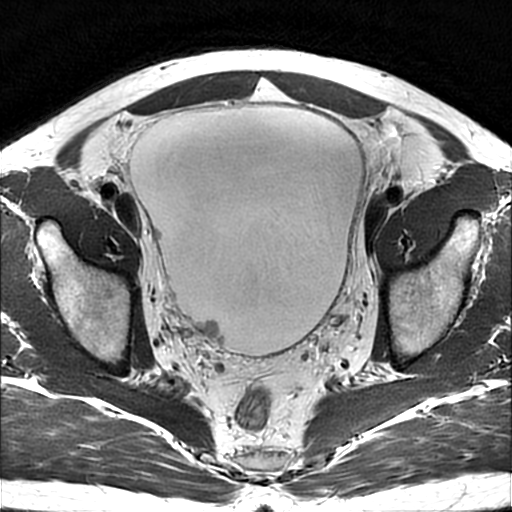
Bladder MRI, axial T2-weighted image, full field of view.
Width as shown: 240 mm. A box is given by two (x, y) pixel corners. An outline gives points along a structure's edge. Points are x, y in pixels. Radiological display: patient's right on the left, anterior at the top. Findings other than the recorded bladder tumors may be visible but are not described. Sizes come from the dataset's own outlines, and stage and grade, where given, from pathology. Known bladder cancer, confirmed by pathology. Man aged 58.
There are two recorded tumor areas on this image, sized in this plane. Area 1: 1.9 x 0.9 cm to the patient's right of the midline, largest section on another slice. Area 2: 5 x 4 mm on the patient's right.
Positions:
- Tumor area 1: box (192, 320)-(224, 345)
- Tumor area 2: box (155, 228)-(161, 238)